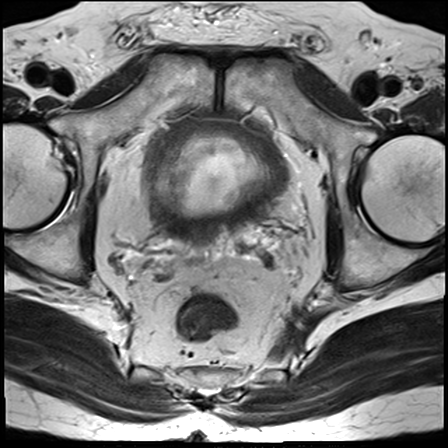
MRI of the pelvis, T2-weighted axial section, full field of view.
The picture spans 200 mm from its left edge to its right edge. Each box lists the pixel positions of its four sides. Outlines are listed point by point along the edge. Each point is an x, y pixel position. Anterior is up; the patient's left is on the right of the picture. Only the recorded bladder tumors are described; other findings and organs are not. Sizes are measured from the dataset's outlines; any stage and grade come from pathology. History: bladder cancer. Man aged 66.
A bladder tumor measures 9 x 6 mm in this plane. It is larger on other slices.
The bladder tumor lies at box left=223, top=189, right=240, bottom=205.